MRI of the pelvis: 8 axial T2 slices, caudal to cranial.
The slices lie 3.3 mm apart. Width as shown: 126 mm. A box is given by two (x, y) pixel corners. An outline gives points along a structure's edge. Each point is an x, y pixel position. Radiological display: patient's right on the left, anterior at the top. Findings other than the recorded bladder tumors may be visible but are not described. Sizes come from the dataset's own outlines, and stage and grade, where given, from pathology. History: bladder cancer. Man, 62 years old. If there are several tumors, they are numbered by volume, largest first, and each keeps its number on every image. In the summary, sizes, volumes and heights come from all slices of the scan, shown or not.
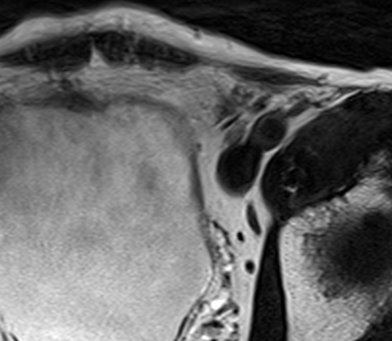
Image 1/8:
This image lies below the recorded tumor.
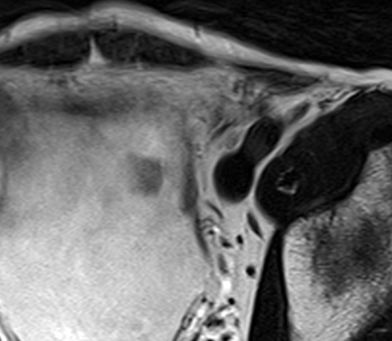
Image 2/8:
A bladder tumor is seen to the patient's left of the midline; it measures 1.9 x 1.6 cm on this slice. Position: bladder tumor box (124, 149)-(168, 197).
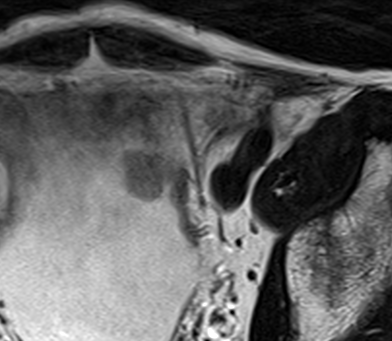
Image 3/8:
A bladder tumor is seen; it measures 2.1 x 1.7 cm on this slice. Position: bladder tumor box (116, 145)-(168, 203).
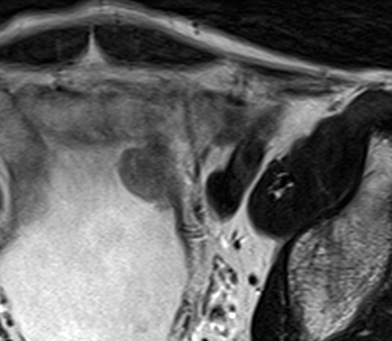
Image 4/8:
There is a bladder tumor, 2.4 x 1.7 cm on this image. Position: bladder tumor box (114, 143)-(172, 208).
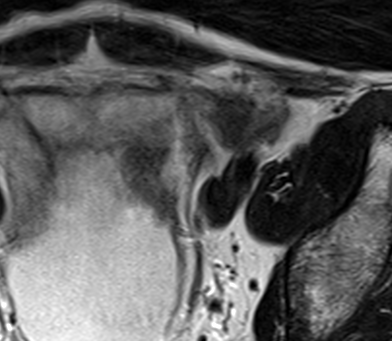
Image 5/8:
A bladder tumor is seen; it measures 2.8 x 1.4 cm on this slice. Position: bladder tumor box (114, 143)-(172, 224).
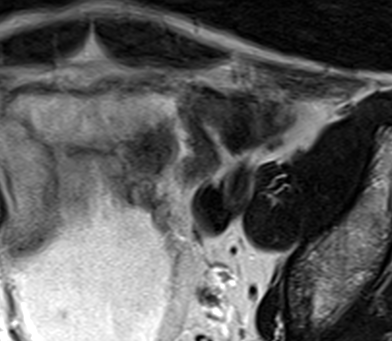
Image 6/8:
A bladder tumor is seen; it measures 2.7 x 1.7 cm on this slice. Position: bladder tumor box (109, 157)-(168, 232).
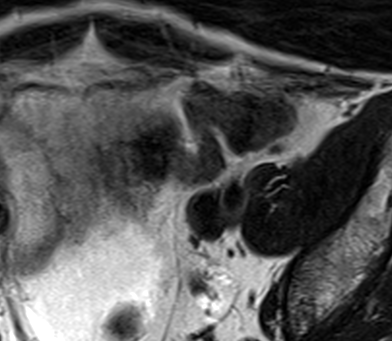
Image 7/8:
There is a bladder tumor, 1.8 x 1.6 cm on this image. Position: bladder tumor box (112, 182)-(160, 228).
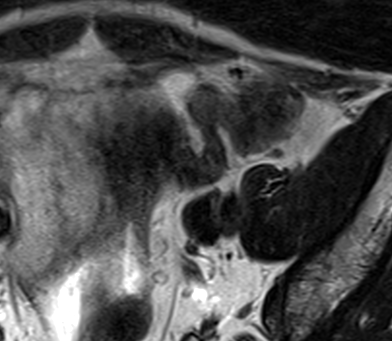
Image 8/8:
This image lies above the recorded tumor.
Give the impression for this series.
- A single bladder tumor is recorded.
- The tumor: 2.4 x 1.7 x 2.0 cm, about 4 mL; largest cross-section at or near image 4.
- Recorded pathology: muscle-invasive, T2.